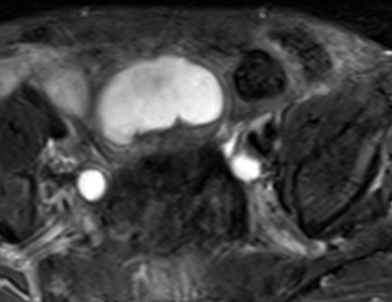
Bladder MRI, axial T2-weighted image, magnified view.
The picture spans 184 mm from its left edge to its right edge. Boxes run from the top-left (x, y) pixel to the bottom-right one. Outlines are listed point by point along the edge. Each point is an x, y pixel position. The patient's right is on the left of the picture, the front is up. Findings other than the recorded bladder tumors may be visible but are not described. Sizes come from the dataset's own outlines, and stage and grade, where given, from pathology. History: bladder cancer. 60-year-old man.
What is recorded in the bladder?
There is a bladder mass, 52 x 15 mm on this image. Its largest section is on another slice.
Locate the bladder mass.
Outline 175,119 182,119 187,124 203,124 212,119 222,124 222,131 215,138 205,133 201,136 175,136 173,138 166,138 147,147 145,150 150,154 143,159 129,159 122,157 117,152 124,143 131,143 150,129 166,129.